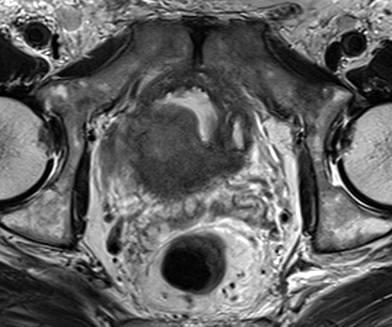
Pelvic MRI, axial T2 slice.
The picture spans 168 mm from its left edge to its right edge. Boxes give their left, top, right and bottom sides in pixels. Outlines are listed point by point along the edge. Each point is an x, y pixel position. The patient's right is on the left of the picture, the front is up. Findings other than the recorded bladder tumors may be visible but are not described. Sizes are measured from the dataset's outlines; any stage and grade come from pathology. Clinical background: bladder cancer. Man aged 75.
Findings: There is a bladder tumor, 49 x 40 mm on this image.
Positions:
- Bladder tumor: outline (156, 104) (181, 105) (195, 112) (200, 139) (204, 144) (213, 143) (229, 156) (232, 169) (190, 191) (175, 194) (153, 191) (137, 174) (136, 165) (143, 153) (136, 143) (128, 143) (127, 127) (144, 108)
Pathology result: pT2, invading muscle; high grade.